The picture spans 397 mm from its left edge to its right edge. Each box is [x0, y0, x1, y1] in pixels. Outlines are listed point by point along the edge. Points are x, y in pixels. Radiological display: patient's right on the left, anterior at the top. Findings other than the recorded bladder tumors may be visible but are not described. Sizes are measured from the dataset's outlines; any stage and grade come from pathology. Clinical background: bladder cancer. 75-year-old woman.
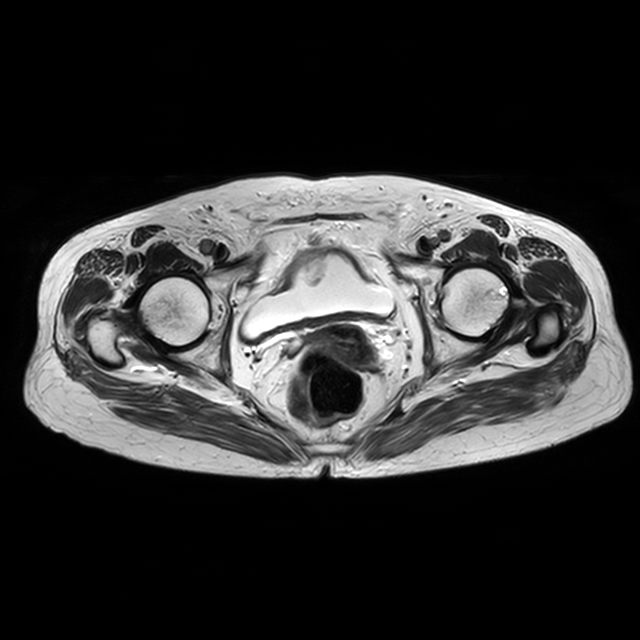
Pelvic MRI, T2-weighted axial section.
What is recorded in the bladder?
A bladder tumor is seen; it measures 33 x 18 mm on this slice.
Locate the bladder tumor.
Outline 312,233 319,234 321,249 327,255 327,258 325,275 314,284 309,285 302,274 300,263 304,262 308,256 308,240.
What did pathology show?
Recorded pathology: muscle-invasive, T4.